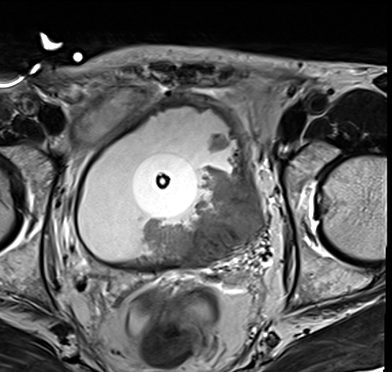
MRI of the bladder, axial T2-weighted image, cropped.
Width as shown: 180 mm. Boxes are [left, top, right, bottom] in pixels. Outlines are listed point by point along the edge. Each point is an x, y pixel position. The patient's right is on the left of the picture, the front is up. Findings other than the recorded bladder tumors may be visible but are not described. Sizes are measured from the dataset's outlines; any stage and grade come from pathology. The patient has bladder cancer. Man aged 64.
A tumor mainly on the patient's left measures 78 x 51 mm in this plane.
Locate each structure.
The tumor is seen at outline 222,128 240,147 251,150 250,166 265,217 259,236 241,250 203,265 126,262 142,247 141,226 150,218 188,221 194,203 205,195 202,165 231,173 225,162 233,151 232,143 214,153 205,150 207,135.
Pathology: muscle-invasive bladder cancer, pT4, high grade.